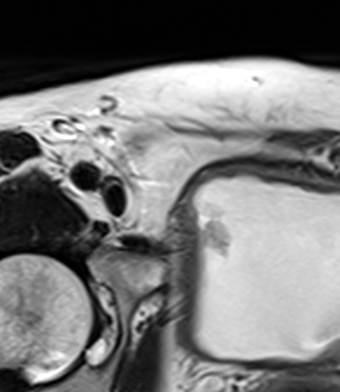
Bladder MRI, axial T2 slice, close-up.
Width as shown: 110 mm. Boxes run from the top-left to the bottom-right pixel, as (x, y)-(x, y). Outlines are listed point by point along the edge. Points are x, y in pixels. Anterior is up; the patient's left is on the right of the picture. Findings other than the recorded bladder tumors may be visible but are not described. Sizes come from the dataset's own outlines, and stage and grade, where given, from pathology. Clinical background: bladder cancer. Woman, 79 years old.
A bladder mass on the patient's right measures 1.3 x 1.1 cm in this plane. This slice lies below its largest section.
[{"name": "bladder mass", "at": "box (200, 221)-(234, 257)"}]